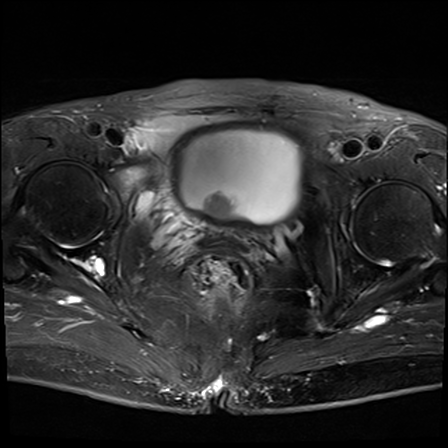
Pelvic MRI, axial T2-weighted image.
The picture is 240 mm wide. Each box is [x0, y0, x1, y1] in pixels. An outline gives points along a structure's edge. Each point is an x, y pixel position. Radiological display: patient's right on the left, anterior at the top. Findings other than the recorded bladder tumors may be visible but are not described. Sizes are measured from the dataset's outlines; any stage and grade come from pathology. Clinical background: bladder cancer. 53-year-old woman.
The bladder mass is seen at outline 217,189 228,196 230,206 234,209 234,212 240,216 248,217 248,220 224,224 203,216 203,198.
A bladder mass is seen; it measures 2.8 x 1.7 cm on this slice. Its largest section is on another slice.